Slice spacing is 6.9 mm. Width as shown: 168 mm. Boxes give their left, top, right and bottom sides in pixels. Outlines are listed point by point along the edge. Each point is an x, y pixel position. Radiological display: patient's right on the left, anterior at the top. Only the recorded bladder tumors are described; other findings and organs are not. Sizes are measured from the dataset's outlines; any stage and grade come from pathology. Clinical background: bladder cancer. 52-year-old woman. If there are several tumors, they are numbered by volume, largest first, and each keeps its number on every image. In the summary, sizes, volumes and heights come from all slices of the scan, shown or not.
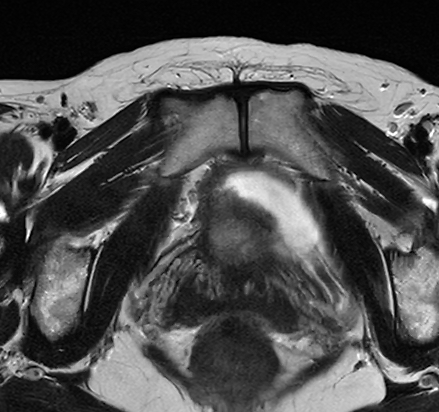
Pelvic MRI: 8 axial T2 slices, caudal to cranial.
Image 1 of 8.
There is a bladder mass, 33 x 20 mm on this image. Its largest section is on another slice. Position: bladder mass box left=208, top=184, right=261, bottom=264.
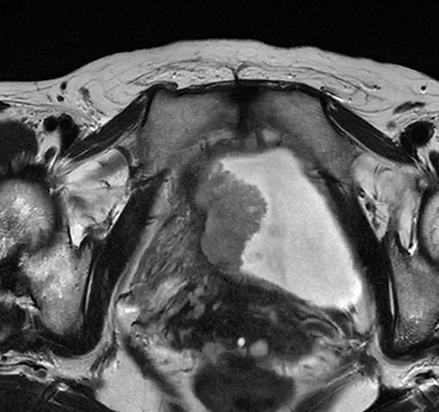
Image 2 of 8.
There is a bladder mass, 45 x 28 mm on this image. This slice lies below its largest section. Position: bladder mass box left=192, top=161, right=264, bottom=275.
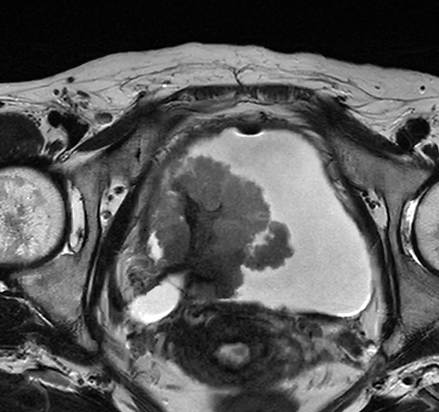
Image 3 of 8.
A bladder mass is seen; it measures 59 x 52 mm on this slice. Position: bladder mass box left=152, top=155, right=295, bottom=299.
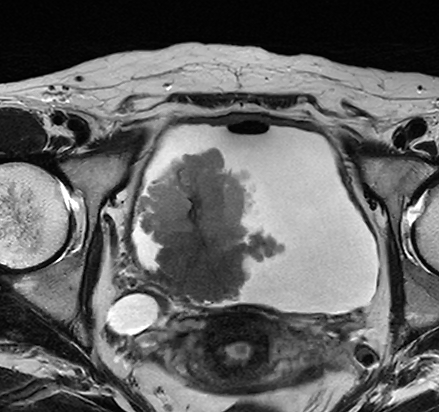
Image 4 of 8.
A bladder mass is seen; it measures 61 x 59 mm on this slice. Position: bladder mass box left=137, top=146, right=287, bottom=303.
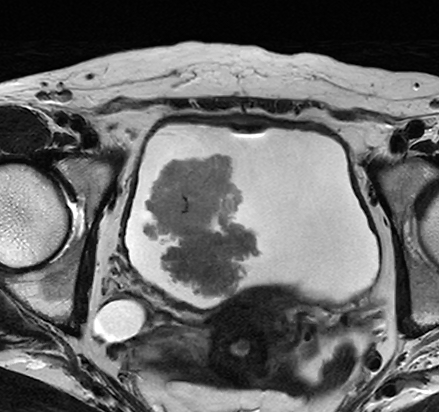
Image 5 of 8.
A bladder mass measures 59 x 42 mm in this plane. Position: bladder mass box left=140, top=152, right=260, bottom=300.
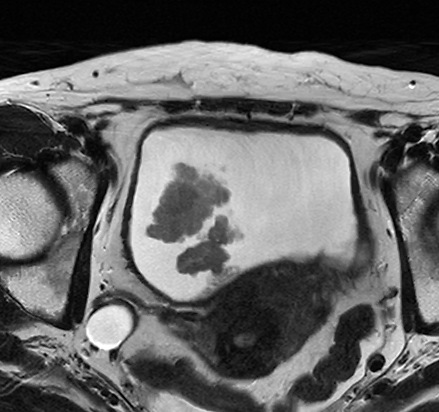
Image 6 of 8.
There is a bladder mass on the patient's right, 51 x 36 mm on this image. It is larger on other slices. Position: bladder mass box left=145, top=160, right=246, bottom=286.
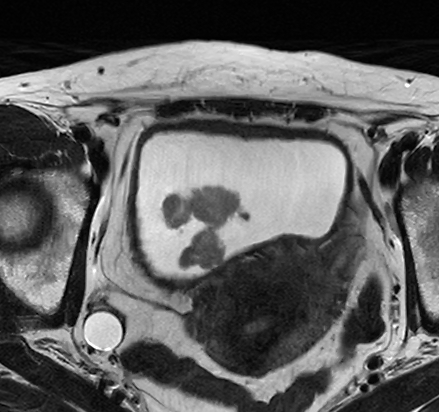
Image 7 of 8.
A bladder mass measures 38 x 35 mm in this plane. It is larger on other slices. Position: bladder mass box left=159, top=185, right=251, bottom=270.
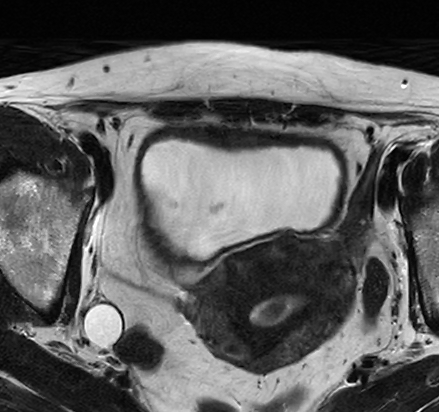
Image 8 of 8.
The slice passes just above the recorded tumor.
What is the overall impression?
A single bladder tumor is recorded. The tumor: 60 x 55 x 48 mm, about 63 mL; largest cross-section at or near image 3. Pathology: muscle-invasive bladder cancer, pT2, high grade.